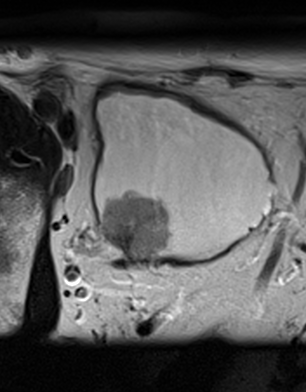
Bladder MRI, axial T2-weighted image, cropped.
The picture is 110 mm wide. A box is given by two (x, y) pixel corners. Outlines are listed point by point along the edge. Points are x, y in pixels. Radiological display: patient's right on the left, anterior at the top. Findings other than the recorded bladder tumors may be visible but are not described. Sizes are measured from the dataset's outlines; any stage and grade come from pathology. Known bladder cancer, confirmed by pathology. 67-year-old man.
A mass on the patient's right measures 2.8 x 2.4 cm in this plane.
Structures:
- Mass: outline (127, 192) (160, 200) (167, 214) (167, 242) (152, 256) (131, 258) (101, 230) (105, 199)
Recorded pathology: non-muscle-invasive, Ta.